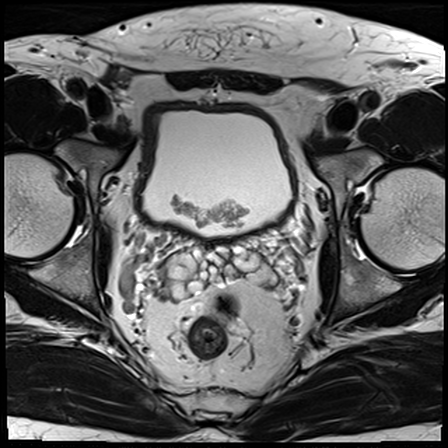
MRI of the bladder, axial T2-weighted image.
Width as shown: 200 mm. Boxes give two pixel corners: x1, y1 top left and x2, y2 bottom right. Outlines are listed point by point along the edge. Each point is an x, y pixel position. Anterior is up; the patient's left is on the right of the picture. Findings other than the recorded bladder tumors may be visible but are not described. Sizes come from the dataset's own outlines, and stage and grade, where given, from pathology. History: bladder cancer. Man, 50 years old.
A bladder tumor measures 37 x 17 mm in this plane.
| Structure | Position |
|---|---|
| bladder tumor | outline 175,193 182,200 200,209 210,209 214,203 221,203 226,198 233,198 235,203 251,209 251,213 238,217 240,221 244,221 240,228 237,226 223,227 221,223 198,228 196,221 191,216 175,214 171,209 170,202 |
Recorded pathology: non-muscle-invasive, Ta.